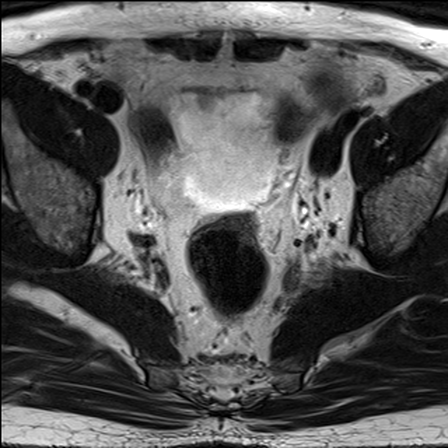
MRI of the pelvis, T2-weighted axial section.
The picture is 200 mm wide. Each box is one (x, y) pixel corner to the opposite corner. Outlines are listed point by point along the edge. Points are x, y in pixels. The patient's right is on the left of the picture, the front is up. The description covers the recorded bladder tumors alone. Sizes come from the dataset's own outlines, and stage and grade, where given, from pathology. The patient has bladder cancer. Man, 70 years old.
Findings: A mass measures 13 x 10 mm in this plane.
On this image:
- Mass: box (196, 94) to (224, 112)
On pathology this was non-muscle-invasive (Ta, non-invasive papillary carcinoma) and high grade.